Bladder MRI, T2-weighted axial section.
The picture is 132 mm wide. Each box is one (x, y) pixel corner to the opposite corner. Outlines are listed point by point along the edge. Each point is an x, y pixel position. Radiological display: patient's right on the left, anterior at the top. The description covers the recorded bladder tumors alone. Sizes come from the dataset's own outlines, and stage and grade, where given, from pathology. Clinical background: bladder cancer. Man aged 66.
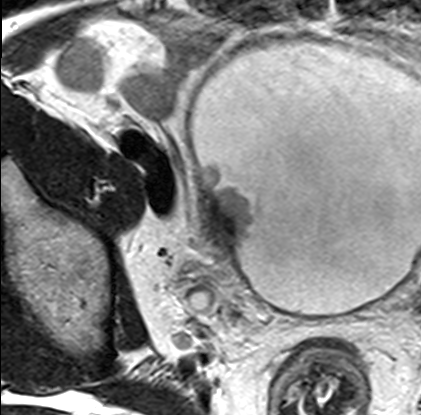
There is a bladder tumor to the patient's right of the midline, 29 x 18 mm on this image.
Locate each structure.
The bladder tumor is seen at outline 203,163 218,165 220,178 216,187 238,187 248,200 250,221 245,236 230,251 222,251 201,234 201,220 194,204 194,169.
Pathology result: pT3, invading perivesical tissue; high grade.